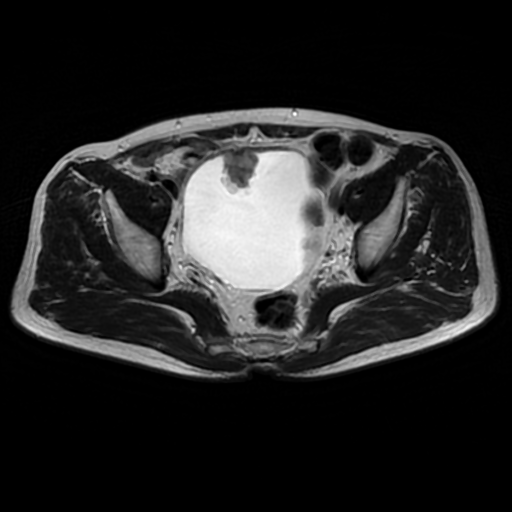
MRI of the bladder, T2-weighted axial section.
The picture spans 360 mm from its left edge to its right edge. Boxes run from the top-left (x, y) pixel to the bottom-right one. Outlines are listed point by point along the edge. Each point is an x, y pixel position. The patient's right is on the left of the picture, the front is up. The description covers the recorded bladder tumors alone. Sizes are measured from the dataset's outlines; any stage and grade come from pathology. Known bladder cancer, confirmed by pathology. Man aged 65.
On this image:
- Tumor: outline 244,147 252,149 258,156 258,164 253,169 255,175 247,178 245,187 238,186 236,192 230,193 226,185 221,185 221,176 224,178 227,175 226,171 221,170 223,153 242,154
There is a tumor, 3.5 x 2.8 cm on this image.
Recorded pathology: muscle-invasive, T2.